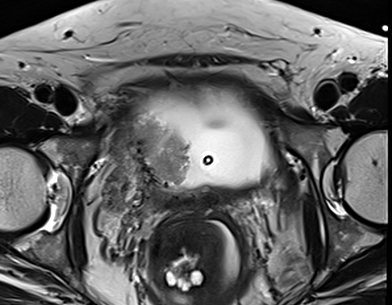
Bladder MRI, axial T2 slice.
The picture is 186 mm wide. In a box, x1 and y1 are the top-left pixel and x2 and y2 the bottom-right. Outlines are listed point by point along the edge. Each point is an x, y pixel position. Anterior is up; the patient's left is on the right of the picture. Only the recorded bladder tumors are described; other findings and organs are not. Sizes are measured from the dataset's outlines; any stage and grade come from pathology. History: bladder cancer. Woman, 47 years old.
There is a bladder tumor, 4.4 x 2.5 cm on this image. This slice lies below its largest section.
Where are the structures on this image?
The bladder tumor lies at outline 141,108 150,108 162,124 174,126 190,141 190,165 180,182 184,188 157,183 133,144 133,115.